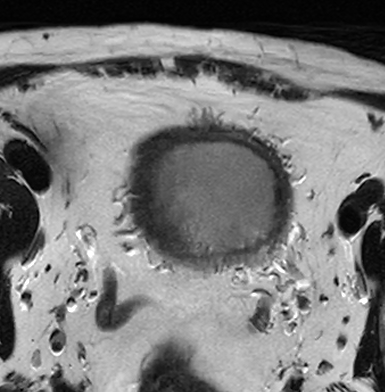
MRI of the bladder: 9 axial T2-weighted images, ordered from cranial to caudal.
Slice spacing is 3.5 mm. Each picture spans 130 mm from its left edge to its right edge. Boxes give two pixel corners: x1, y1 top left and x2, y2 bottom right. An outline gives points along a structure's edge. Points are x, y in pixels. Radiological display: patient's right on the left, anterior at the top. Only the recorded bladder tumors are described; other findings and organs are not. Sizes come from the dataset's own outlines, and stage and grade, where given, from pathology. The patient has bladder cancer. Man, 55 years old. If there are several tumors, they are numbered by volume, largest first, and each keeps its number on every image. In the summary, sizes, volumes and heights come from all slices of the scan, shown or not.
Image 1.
This image lies above the recorded tumor.
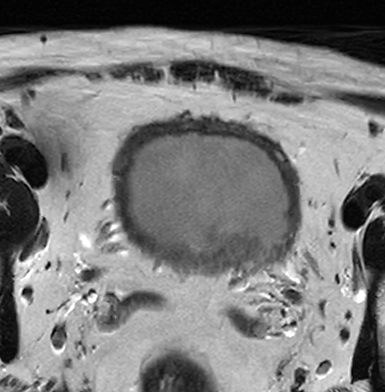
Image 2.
A tumor is seen; it measures 2.1 x 1.4 cm on this slice. This slice lies above its largest section. Position: tumor box x1=204 y1=218 x2=265 y2=255.
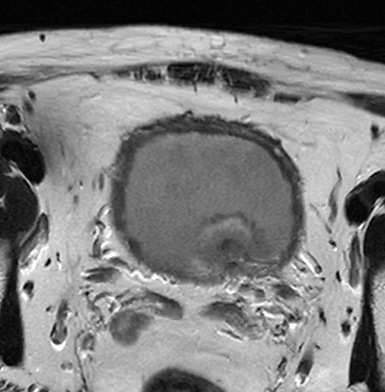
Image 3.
A tumor measures 2.8 x 2.3 cm in this plane. Position: tumor box x1=190 y1=210 x2=272 y2=272.
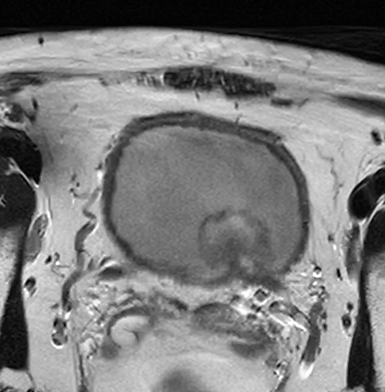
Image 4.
A tumor is seen; it measures 3.0 x 2.2 cm on this slice. Position: tumor box x1=195 y1=209 x2=277 y2=266.
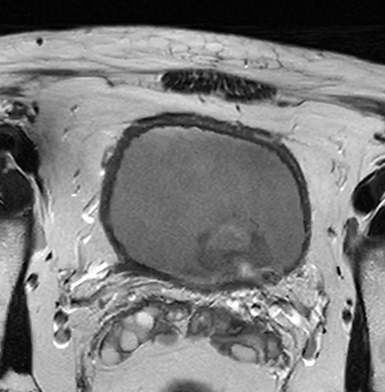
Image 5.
A tumor is seen; it measures 2.7 x 2.2 cm on this slice. Position: tumor box x1=196 y1=218 x2=273 y2=279.
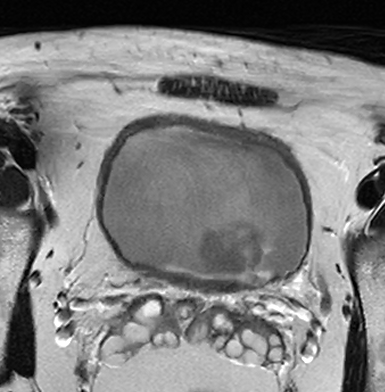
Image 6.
There is a tumor, 2.4 x 2.1 cm on this image. Position: tumor box x1=196 y1=220 x2=262 y2=275.
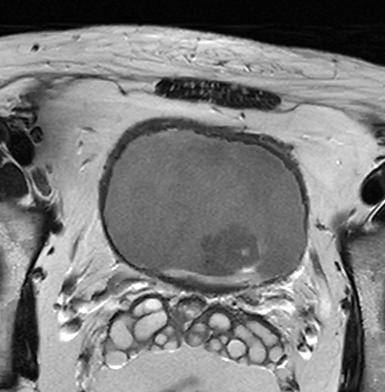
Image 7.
A tumor is seen; it measures 2.2 x 1.8 cm on this slice. Position: tumor box x1=199 y1=223 x2=258 y2=277.
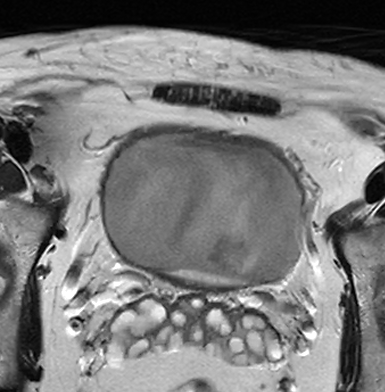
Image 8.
A tumor measures 1.7 x 1.5 cm in this plane. It is larger on other slices. Position: tumor box x1=207 y1=236 x2=253 y2=277.
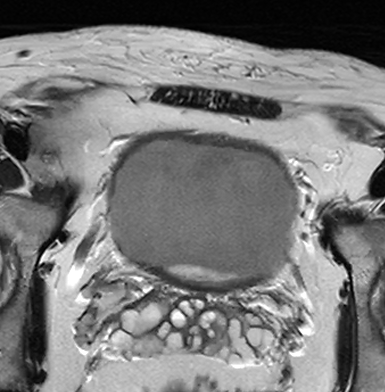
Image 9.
The slice passes just below the recorded tumor.
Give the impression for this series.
- A single bladder tumor is recorded.
- The tumor: 3.0 x 2.2 x 2.4 cm, about 8 mL; largest cross-section at or near image 4.
- Recorded pathology: non-muscle-invasive, Ta.